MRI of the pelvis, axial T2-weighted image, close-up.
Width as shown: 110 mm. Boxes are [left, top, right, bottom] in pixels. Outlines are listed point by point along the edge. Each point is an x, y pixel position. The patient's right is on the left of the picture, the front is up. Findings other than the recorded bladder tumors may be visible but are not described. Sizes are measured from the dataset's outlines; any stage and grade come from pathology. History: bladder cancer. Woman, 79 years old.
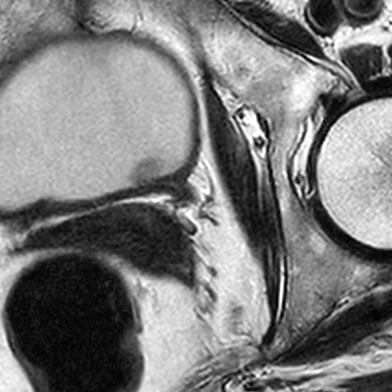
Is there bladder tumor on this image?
There is a bladder mass on the patient's left, 12 x 7 mm on this image. It is larger on other slices.
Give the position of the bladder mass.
Box [132, 156, 168, 183].